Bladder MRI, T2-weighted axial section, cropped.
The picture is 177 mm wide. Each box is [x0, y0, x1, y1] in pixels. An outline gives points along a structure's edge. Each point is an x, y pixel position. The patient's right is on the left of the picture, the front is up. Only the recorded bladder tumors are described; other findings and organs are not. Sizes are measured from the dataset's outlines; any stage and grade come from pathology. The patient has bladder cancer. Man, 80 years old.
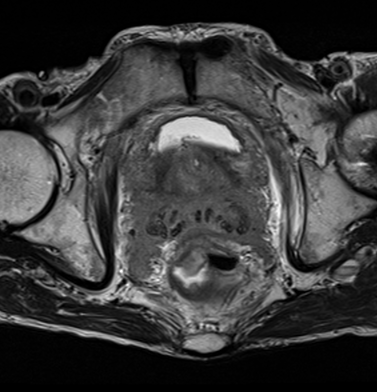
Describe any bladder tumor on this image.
A bladder tumor is seen; it measures 86 x 77 mm on this slice.
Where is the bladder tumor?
Box [119, 147, 277, 282].
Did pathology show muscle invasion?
Recorded pathology: muscle-invasive, T4.